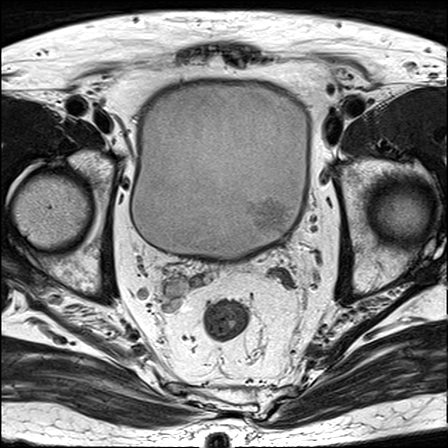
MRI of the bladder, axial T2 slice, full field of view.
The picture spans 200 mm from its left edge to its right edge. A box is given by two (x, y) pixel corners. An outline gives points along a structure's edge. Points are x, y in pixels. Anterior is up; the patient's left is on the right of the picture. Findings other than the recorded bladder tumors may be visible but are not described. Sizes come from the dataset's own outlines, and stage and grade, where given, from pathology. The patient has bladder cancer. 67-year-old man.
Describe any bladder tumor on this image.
A bladder mass on the patient's left measures 23 x 18 mm in this plane. Its largest section is on another slice.
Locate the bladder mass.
Box (245, 197)-(294, 236).